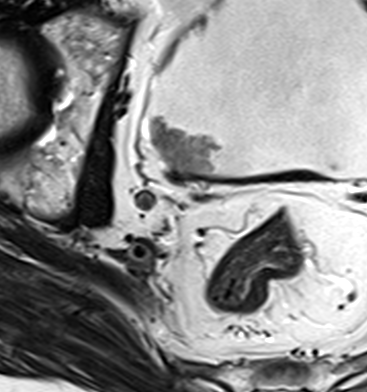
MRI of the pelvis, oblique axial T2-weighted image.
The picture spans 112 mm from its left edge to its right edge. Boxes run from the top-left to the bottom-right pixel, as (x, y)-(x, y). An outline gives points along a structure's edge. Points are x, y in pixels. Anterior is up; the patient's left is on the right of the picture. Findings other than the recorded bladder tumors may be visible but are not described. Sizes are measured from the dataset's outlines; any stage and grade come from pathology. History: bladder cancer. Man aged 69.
A tumor to the patient's right of the midline measures 2.6 x 1.7 cm in this plane.
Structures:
- Tumor: outline (150, 117) (162, 117) (168, 125) (181, 127) (189, 136) (209, 134) (215, 144) (222, 146) (217, 150) (211, 148) (209, 150) (209, 162) (213, 170) (205, 174) (185, 168) (168, 168) (160, 158) (158, 150) (152, 146) (152, 138) (148, 129)
Pathology result: pTa, non-invasive papillary carcinoma; low grade.